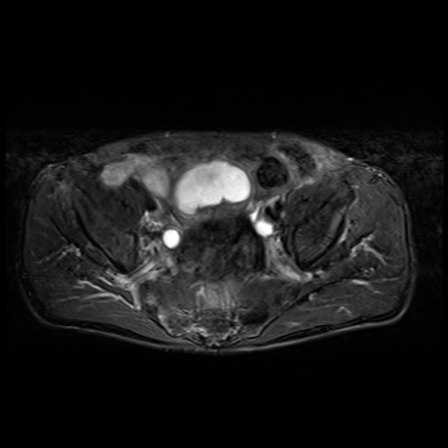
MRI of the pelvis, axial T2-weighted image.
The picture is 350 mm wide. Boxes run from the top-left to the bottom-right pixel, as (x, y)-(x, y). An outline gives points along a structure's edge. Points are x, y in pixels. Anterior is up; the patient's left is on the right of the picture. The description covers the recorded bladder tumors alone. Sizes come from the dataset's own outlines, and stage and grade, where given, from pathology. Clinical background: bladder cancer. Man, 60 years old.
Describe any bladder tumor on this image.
There is a bladder mass, 52 x 15 mm on this image. This slice lies above its largest section.
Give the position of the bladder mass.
Outline (221, 199) (226, 199) (228, 202) (238, 202) (244, 199) (249, 202) (249, 206) (245, 210) (240, 207) (237, 209) (221, 209) (220, 210) (216, 210) (205, 216) (203, 217) (206, 220) (202, 223) (193, 223) (189, 221) (186, 219) (191, 213) (195, 213) (206, 205) (216, 205).